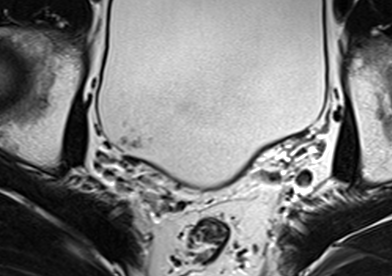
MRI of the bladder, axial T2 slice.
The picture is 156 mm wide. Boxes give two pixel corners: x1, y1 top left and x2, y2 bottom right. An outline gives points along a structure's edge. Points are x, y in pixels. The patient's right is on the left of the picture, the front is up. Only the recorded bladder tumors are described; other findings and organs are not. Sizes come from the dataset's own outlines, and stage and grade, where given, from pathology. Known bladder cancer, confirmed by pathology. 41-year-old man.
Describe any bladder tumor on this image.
There is a tumor on the patient's right, 10 x 6 mm on this image. It is larger on other slices.
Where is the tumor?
Box x1=118 y1=135 x2=141 y2=147.